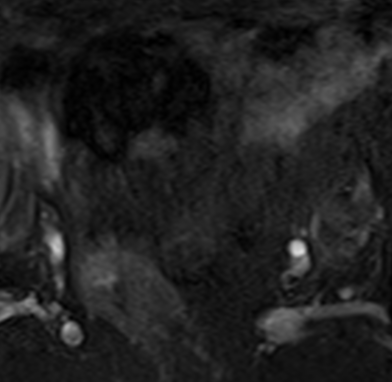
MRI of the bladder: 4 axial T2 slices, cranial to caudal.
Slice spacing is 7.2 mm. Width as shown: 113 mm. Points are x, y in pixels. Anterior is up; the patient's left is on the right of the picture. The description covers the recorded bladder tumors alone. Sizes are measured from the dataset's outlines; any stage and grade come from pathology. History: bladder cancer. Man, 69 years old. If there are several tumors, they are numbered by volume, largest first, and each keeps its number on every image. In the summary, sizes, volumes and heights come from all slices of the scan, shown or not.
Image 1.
The slice passes just above the recorded tumor.
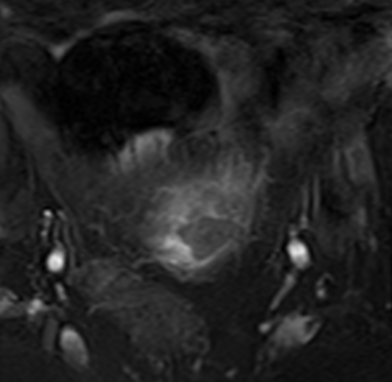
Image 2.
A tumor measures 19 x 14 mm in this plane. Position: tumor (199, 236).
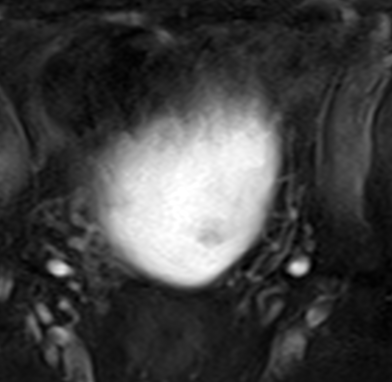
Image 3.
A tumor measures 13 x 9 mm in this plane. Position: tumor (213, 230).
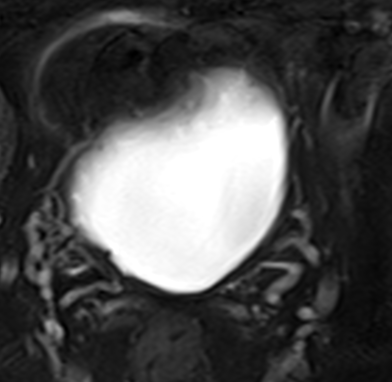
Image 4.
The slice passes just below the recorded tumor.
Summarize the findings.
There is one recorded bladder tumor. The tumor: 19 x 14 x 14 mm; largest cross-section at or near image 2. On pathology this was muscle-invasive (T2, invading muscle) and high grade.